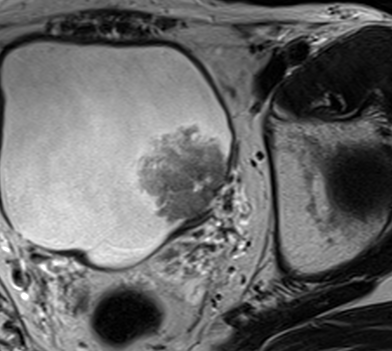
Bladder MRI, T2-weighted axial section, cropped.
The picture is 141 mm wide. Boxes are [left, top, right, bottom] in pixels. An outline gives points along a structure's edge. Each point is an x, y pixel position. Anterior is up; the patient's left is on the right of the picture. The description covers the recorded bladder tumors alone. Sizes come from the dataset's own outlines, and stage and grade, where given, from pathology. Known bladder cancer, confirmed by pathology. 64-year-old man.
The tumor lies at outline 183,122 219,136 225,174 204,209 169,225 139,193 127,164 143,153 148,136.
A tumor on the patient's left measures 39 x 35 mm in this plane.
Pathology recorded a low-grade, non-muscle-invasive tumor (pTa).